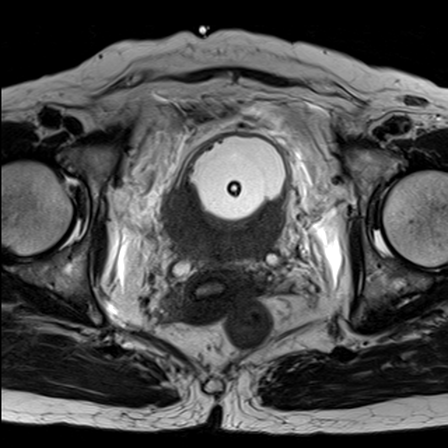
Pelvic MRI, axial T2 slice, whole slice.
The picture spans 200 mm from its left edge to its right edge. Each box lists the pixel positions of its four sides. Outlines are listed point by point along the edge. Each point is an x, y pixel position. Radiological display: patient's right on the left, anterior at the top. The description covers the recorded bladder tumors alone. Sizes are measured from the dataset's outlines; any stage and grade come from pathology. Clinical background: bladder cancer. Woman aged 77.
A tumor measures 60 x 45 mm in this plane.
[{"name": "tumor", "at": "outline (184, 179) (199, 189) (206, 210) (231, 220) (258, 209) (263, 195) (275, 199) (284, 184) (289, 217) (265, 256) (248, 265) (191, 265) (175, 254) (158, 220) (158, 196)"}]
Pathology recorded a high-grade, muscle-invasive tumor (pT4).